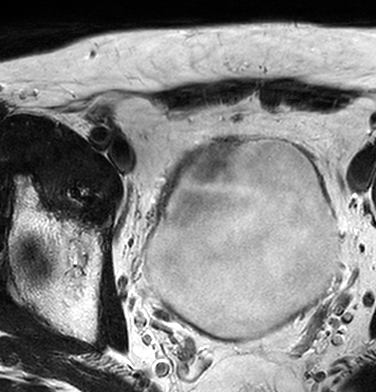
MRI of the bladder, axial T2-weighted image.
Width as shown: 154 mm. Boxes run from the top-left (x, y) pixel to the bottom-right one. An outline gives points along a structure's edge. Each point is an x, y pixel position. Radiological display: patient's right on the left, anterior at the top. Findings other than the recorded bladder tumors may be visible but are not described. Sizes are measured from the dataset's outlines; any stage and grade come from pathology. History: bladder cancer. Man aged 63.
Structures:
- Tumor: outline 223,136 237,136 240,145 220,171 218,179 209,183 200,183 188,177 174,174 176,167 184,154
There is a tumor, 31 x 17 mm on this image. Its largest section is on another slice.